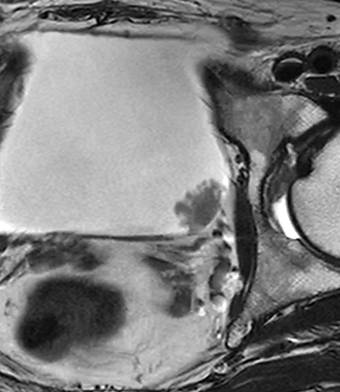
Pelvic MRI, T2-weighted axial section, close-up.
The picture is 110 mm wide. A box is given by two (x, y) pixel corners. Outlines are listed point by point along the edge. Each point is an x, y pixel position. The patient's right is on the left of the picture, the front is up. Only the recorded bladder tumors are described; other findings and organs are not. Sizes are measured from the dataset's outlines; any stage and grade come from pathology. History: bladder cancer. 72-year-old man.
Findings: A bladder tumor on the patient's left measures 2.1 x 1.2 cm in this plane.
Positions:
- Bladder tumor: outline (208, 178) (225, 183) (222, 203) (200, 228) (186, 230) (174, 216) (178, 199) (193, 185)
On pathology this was non-muscle-invasive (Ta, non-invasive papillary carcinoma) and low grade.